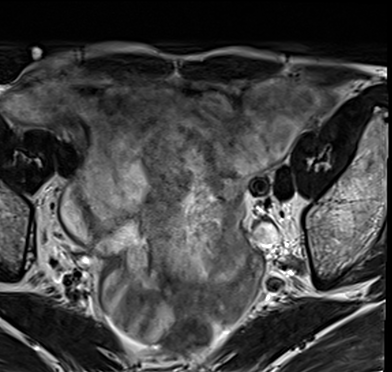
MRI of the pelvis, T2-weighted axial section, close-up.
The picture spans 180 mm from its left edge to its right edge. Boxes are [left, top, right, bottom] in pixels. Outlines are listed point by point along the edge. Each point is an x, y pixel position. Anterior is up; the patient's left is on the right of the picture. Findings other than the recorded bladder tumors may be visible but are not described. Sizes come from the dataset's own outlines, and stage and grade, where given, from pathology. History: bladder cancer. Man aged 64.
A mass on the patient's left measures 4.5 x 1.9 cm in this plane. This slice lies above its largest section.
Mass: outline 239,184 246,199 241,226 248,248 235,270 217,278 209,270 207,259 210,244 221,232 221,192 225,186.